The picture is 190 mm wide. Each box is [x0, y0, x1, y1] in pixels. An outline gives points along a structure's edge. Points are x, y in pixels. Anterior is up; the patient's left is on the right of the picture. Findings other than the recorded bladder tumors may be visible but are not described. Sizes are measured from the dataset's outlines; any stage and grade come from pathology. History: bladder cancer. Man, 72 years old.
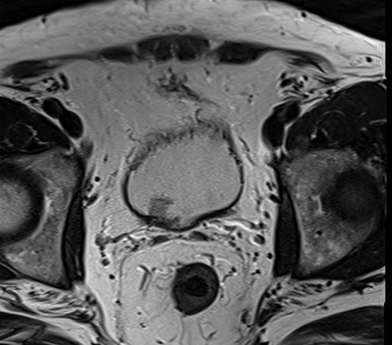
MRI of the pelvis, axial T2-weighted image, magnified view.
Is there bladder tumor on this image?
There are two recorded tumor areas on this image, sized in this plane. Area 1: 19 x 16 mm, larger on other slices. Area 2: 2 x 2 mm to the patient's left of the midline.
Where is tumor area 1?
Box [148, 193, 179, 227].
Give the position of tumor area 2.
Box [317, 104, 320, 107].